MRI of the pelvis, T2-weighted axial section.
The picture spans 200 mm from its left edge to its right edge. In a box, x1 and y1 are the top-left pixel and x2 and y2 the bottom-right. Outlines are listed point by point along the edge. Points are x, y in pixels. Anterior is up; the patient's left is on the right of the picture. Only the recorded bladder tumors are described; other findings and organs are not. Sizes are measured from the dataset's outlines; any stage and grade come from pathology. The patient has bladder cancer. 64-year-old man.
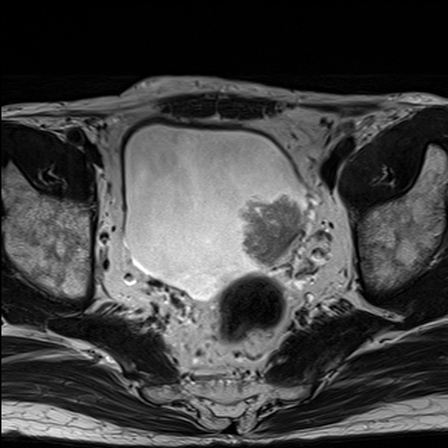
A bladder mass is seen to the patient's left of the midline; it measures 35 x 30 mm on this slice.
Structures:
- Bladder mass: outline 282,192 296,200 301,212 301,226 282,261 258,265 242,254 237,210 248,196 265,196 272,202
Pathology: non-muscle-invasive bladder cancer, pTa, low grade.